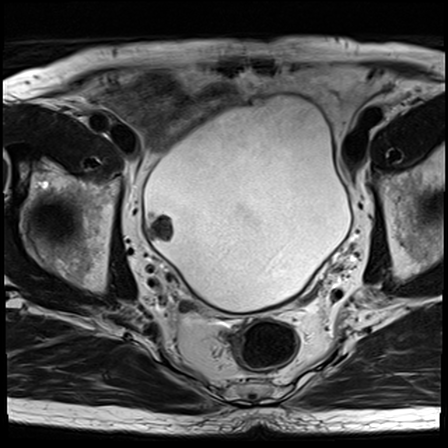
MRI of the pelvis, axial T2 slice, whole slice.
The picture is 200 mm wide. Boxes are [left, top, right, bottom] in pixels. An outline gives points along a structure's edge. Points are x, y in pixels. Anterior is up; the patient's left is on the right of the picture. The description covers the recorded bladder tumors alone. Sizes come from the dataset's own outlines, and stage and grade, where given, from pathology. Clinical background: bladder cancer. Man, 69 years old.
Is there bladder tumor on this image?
There is a tumor to the patient's right of the midline, 15 x 14 mm on this image.
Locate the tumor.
Box [144, 214, 173, 244].
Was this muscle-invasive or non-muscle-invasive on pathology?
Pathology: non-muscle-invasive bladder cancer, pTa, high grade.